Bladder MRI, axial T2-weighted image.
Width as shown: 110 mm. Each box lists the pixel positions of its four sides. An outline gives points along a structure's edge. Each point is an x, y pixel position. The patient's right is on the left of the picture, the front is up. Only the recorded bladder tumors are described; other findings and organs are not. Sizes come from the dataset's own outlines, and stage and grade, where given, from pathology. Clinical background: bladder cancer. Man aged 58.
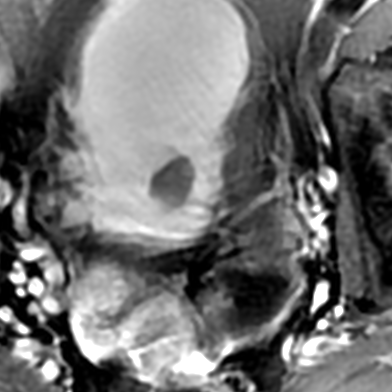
Findings: There is a bladder tumor, 17 x 14 mm on this image.
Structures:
- Bladder tumor: outline (179, 156) (189, 156) (194, 174) (186, 206) (171, 209) (156, 196) (146, 196) (146, 194) (151, 186) (149, 176)
Pathology recorded a high-grade, muscle-invasive tumor (pT2).